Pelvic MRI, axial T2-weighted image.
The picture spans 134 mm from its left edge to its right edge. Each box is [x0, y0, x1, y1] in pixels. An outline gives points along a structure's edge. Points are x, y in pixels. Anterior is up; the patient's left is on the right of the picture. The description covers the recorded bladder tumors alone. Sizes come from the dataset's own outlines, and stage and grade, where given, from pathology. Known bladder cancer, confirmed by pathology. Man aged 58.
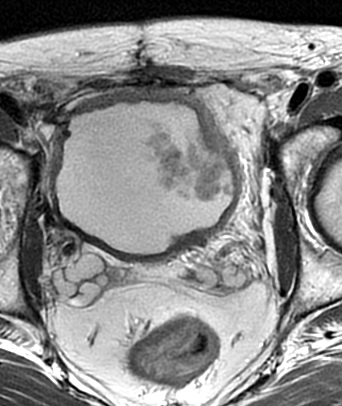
There is a tumor, 4.2 x 2.6 cm on this image.
The tumor is seen at box [148, 121, 235, 198].
Recorded pathology: muscle-invasive, T2.